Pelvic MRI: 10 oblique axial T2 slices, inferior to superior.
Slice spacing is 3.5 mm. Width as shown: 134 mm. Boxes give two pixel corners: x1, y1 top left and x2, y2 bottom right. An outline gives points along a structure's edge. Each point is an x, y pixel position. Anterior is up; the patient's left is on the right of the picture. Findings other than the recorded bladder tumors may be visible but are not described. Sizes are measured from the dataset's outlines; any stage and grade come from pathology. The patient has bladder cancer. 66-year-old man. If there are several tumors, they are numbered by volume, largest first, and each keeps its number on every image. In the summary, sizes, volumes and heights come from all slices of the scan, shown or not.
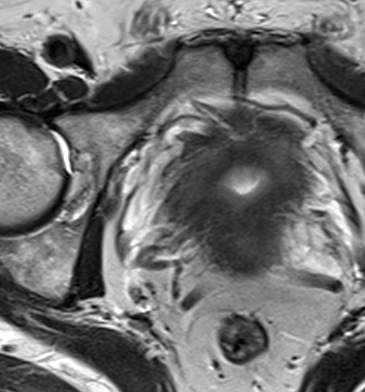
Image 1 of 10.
This image lies below the recorded tumor.
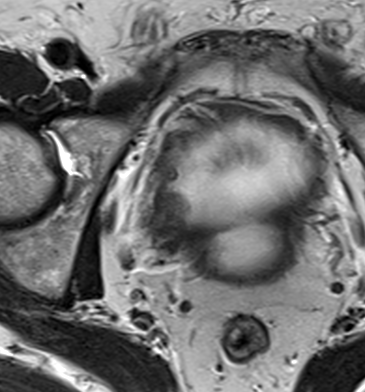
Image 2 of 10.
A mass is seen on the patient's right; it measures 1.5 x 1.4 cm on this slice. It is larger on other slices. Position: mass box x1=153 y1=189 x2=190 y2=225.
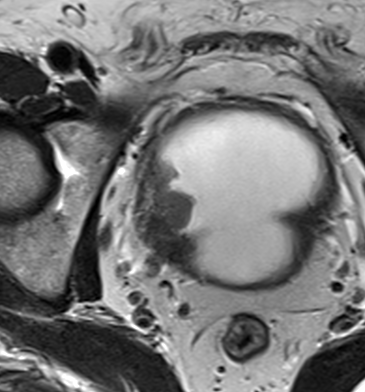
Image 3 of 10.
A mass is seen on the patient's right; it measures 4.0 x 2.0 cm on this slice. Position: mass box x1=142 y1=155 x2=199 y2=257.
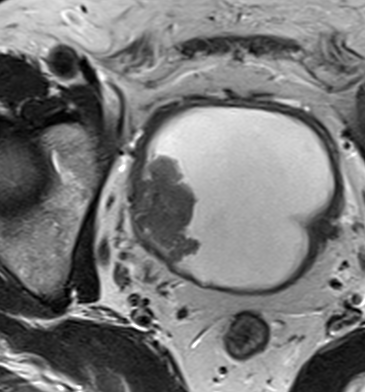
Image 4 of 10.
A mass to the patient's right of the midline measures 3.8 x 2.4 cm in this plane. Position: mass box x1=133 y1=155 x2=197 y2=257.
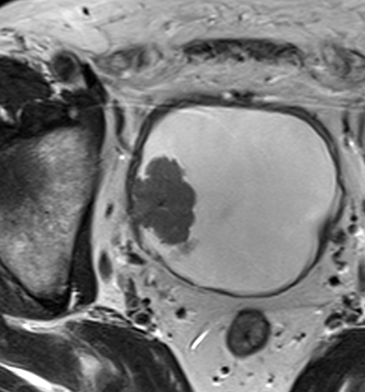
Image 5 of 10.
A mass to the patient's right of the midline measures 3.4 x 2.6 cm in this plane. Position: mass box x1=129 y1=155 x2=195 y2=244.
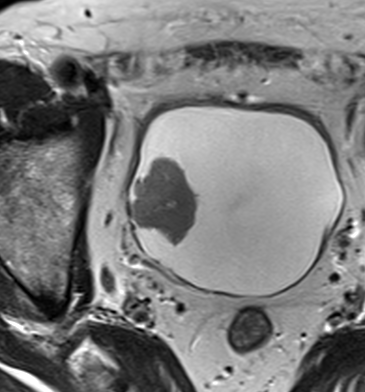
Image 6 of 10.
A mass is seen to the patient's right of the midline; it measures 3.4 x 2.6 cm on this slice. Position: mass box x1=131 y1=157 x2=195 y2=244.
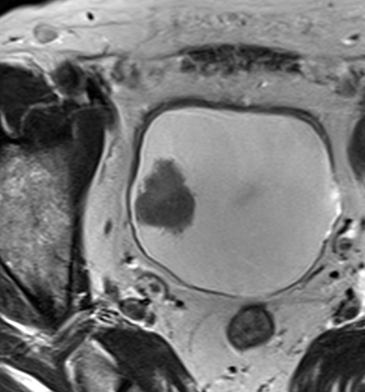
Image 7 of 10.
A mass on the patient's right measures 2.9 x 2.4 cm in this plane. Position: mass box x1=131 y1=157 x2=194 y2=233.
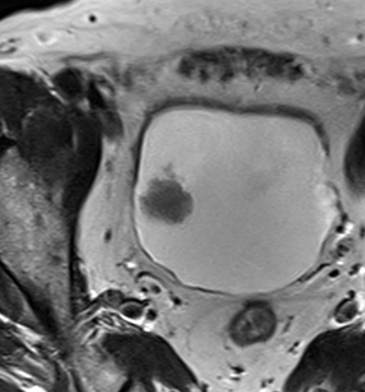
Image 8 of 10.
A mass on the patient's right measures 2.4 x 2.2 cm in this plane. Position: mass box x1=137 y1=165 x2=195 y2=227.
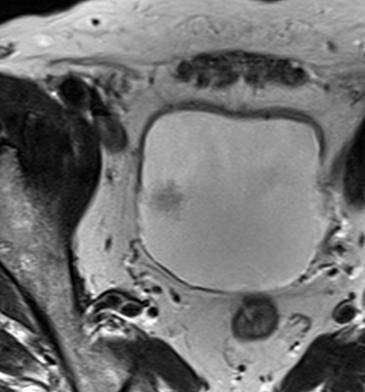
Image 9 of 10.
A mass is seen to the patient's right of the midline; it measures 1.5 x 1.3 cm on this slice. Its largest section is on another slice. Position: mass box x1=144 y1=178 x2=181 y2=212.
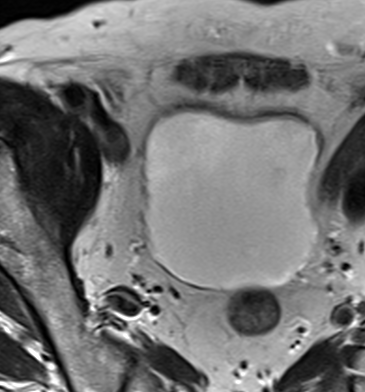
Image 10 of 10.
This image lies above the recorded tumor.
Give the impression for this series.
- There is one recorded bladder tumor.
- The tumor: 3.8 x 2.4 x 2.8 cm to the patient's right of the midline, about 11 mL; largest cross-section at or near image 4.
- Pathology result: pTa, non-invasive papillary carcinoma; low grade.